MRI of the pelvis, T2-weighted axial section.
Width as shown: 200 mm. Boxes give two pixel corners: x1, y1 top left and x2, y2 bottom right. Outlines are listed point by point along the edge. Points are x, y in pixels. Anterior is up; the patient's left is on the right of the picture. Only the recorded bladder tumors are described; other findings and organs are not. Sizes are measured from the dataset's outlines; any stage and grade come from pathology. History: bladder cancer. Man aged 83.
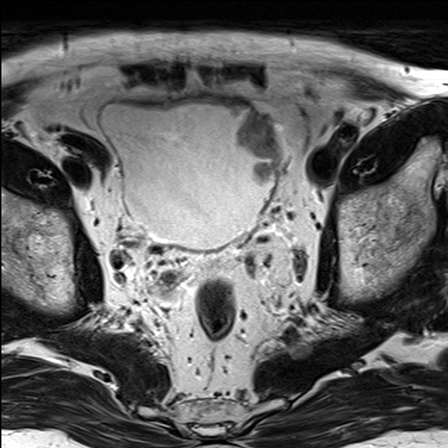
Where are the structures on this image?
Tumor area 1 lies at box x1=235 y1=109 x2=278 y2=159.
Tumor area 2 lies at box x1=252 y1=161 x2=275 y2=185.
Tumor area 3 lies at box x1=230 y1=106 x2=245 y2=119.
There are three recorded tumor areas on this image, sized in this plane. Area 1: 2.5 x 1.8 cm. Area 2: 1.2 x 1.2 cm on the patient's left, pTa low grade on pathology. Area 3: 9 x 6 mm, pTa low grade on pathology.